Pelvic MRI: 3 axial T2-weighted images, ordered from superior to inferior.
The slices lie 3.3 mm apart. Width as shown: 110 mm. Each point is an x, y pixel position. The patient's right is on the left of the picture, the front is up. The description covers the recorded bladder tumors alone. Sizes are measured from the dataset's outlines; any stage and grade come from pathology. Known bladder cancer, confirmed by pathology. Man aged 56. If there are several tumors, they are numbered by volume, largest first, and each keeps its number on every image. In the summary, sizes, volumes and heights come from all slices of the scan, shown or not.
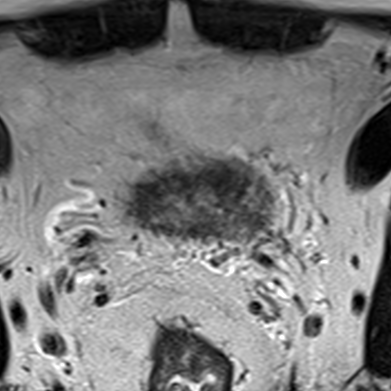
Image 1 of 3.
This image lies above the recorded tumor.
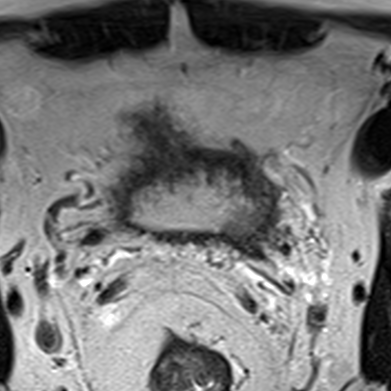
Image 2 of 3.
There is a tumor, 14 x 11 mm on this image. Position: tumor (239, 221).
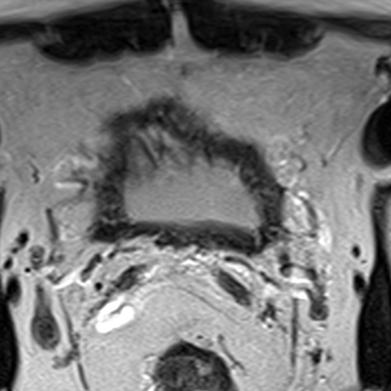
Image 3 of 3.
The slice passes just below the recorded tumor.
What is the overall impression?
A single bladder tumor is recorded. The tumor: 14 x 11 mm; largest cross-section at or near image 2. Recorded pathology: non-muscle-invasive, Ta.